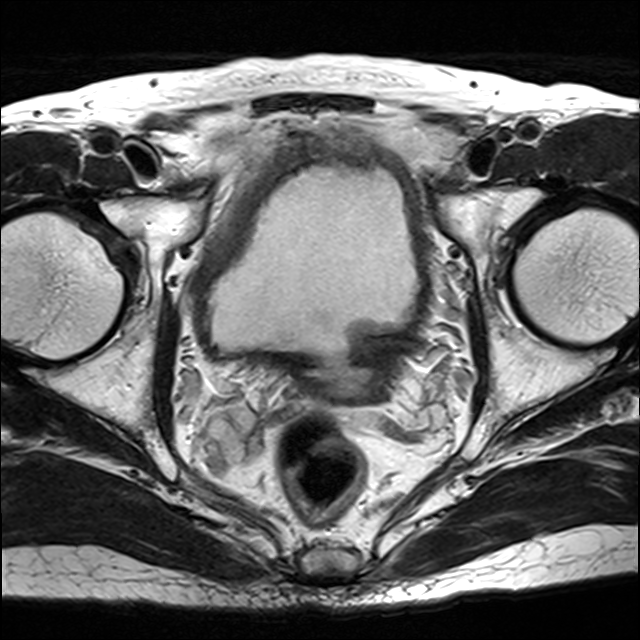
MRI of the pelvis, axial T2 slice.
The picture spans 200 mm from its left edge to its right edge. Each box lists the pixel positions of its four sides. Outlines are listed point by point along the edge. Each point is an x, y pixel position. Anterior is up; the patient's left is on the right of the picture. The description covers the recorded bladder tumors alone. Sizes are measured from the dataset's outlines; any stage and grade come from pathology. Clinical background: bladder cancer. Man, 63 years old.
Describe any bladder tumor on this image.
A bladder mass is seen to the patient's left of the midline; it measures 2.8 x 1.4 cm on this slice. This slice lies below its largest section.
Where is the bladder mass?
Outline (415, 299) (415, 310) (404, 330) (385, 337) (373, 333) (363, 342) (373, 357) (371, 365) (354, 365) (348, 359) (349, 324) (365, 320) (396, 322).